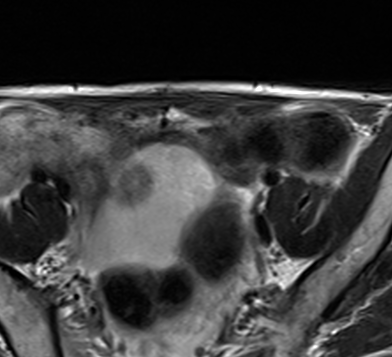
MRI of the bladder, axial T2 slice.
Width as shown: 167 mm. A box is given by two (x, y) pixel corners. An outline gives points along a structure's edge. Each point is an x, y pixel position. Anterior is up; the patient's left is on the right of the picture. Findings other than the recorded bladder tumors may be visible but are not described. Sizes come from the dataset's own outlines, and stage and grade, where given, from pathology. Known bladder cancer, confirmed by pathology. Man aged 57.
There is a mass, 21 x 16 mm on this image. It is larger on other slices.
The mass occupies outline (136, 166) (145, 166) (150, 171) (154, 185) (143, 200) (124, 207) (110, 194) (110, 189) (122, 175).